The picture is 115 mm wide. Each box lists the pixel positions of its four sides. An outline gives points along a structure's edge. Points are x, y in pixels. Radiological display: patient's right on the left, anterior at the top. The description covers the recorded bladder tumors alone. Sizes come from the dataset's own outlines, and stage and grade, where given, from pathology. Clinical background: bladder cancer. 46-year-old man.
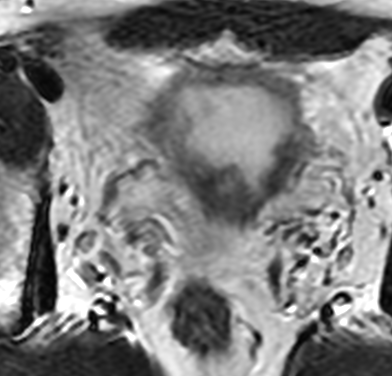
MRI of the bladder, axial T2-weighted image.
A bladder tumor measures 3.1 x 1.7 cm in this plane.
Positions:
- Bladder tumor: outline (294, 139) (298, 151) (296, 166) (283, 190) (274, 197) (234, 208) (225, 201) (212, 201) (201, 190) (199, 177) (210, 168) (223, 166) (239, 166) (245, 184) (256, 184) (263, 170) (272, 166) (278, 148)
Recorded pathology: muscle-invasive, T4.